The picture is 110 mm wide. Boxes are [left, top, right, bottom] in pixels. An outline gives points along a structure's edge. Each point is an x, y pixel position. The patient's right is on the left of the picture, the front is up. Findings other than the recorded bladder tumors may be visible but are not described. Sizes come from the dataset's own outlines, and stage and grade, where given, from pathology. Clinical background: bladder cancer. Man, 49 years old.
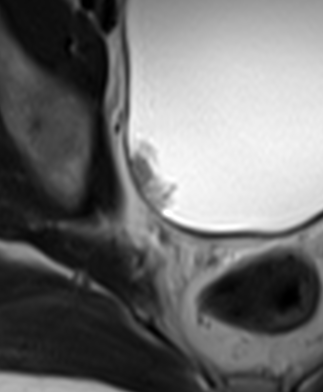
Pelvic MRI, axial T2 slice, magnified view.
Findings: A tumor is seen to the patient's right of the midline; it measures 2.6 x 1.3 cm on this slice.
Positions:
- Tumor: outline 141,141 151,147 158,175 175,181 171,198 164,209 151,205 144,195 144,185 141,181 137,164 130,158 137,151 137,144
Pathology result: pTa, non-invasive papillary carcinoma; low grade.